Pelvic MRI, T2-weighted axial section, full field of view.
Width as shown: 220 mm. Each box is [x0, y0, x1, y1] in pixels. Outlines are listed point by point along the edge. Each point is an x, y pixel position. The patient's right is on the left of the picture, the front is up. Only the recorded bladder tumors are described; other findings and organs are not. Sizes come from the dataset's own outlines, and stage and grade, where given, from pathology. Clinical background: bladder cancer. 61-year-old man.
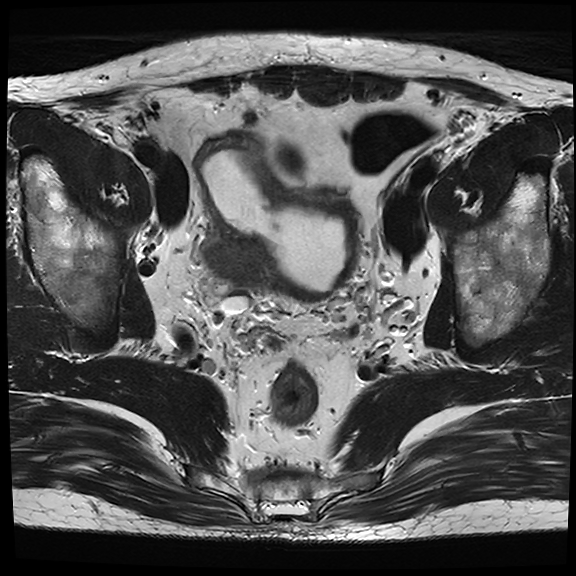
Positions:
- Tumor: outline 208,202 224,218 253,229 273,247 273,259 282,276 279,286 237,289 227,285 205,262 200,253 210,232 203,215
A tumor is seen on the patient's right; it measures 43 x 24 mm on this slice.
Pathology recorded a high-grade, muscle-invasive tumor (pT3).